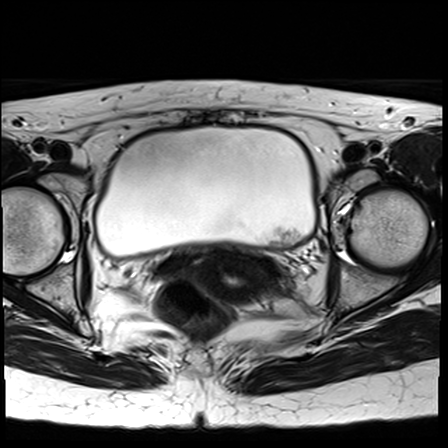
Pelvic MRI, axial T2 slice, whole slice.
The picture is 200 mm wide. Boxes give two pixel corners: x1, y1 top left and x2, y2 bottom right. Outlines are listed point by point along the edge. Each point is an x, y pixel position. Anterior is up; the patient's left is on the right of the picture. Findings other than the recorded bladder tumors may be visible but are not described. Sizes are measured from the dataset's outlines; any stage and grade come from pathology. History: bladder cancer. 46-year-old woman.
Findings: A tumor is seen to the patient's left of the midline; it measures 1.6 x 1.1 cm on this slice. Its largest section is on another slice.
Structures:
- Tumor: outline 275,227 296,227 300,231 298,241 291,245 268,244 268,241 277,240 276,237 272,237 272,231